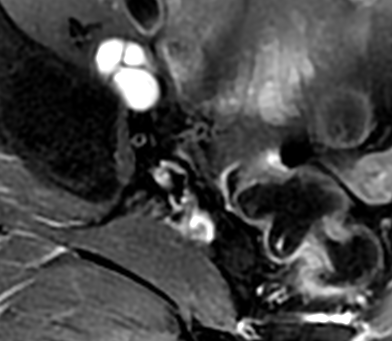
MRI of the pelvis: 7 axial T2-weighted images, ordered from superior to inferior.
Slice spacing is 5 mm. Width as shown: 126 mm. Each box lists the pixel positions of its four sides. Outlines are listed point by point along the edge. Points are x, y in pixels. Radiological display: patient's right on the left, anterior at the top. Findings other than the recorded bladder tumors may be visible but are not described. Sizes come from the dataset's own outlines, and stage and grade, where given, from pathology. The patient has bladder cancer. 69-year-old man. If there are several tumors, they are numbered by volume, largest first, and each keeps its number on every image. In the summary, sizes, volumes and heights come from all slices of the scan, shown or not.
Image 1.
This image lies above the recorded tumor.
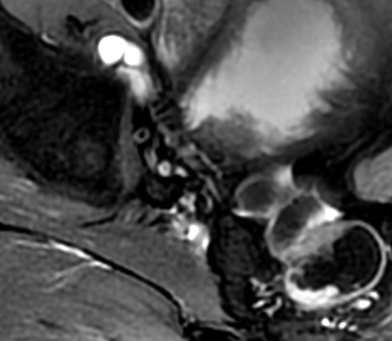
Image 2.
A bladder tumor to the patient's right of the midline measures 2.3 x 1.7 cm in this plane. Position: bladder tumor box left=192, top=109, right=263, bottom=160.
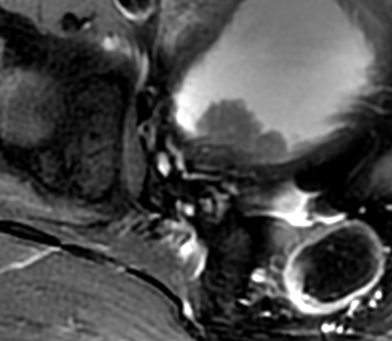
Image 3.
There is a bladder tumor on the patient's right, 3.3 x 2.3 cm on this image. Position: bladder tumor box left=188, top=98, right=287, bottom=165.
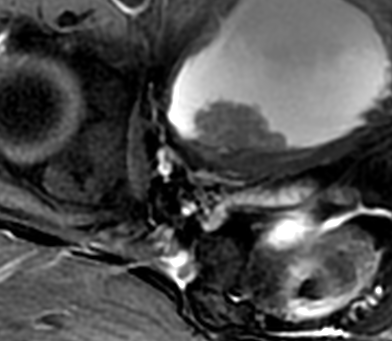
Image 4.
A bladder tumor on the patient's right measures 3.2 x 1.9 cm in this plane. Position: bladder tumor box left=194, top=94, right=285, bottom=152.
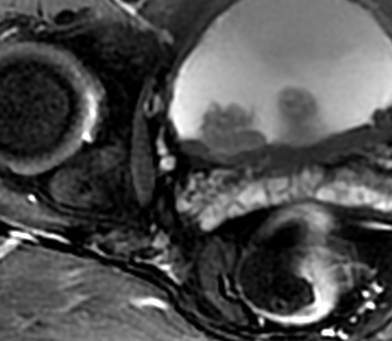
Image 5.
A bladder tumor to the patient's right of the midline measures 2.3 x 2.1 cm in this plane. Position: bladder tumor box left=201, top=100, right=267, bottom=154.
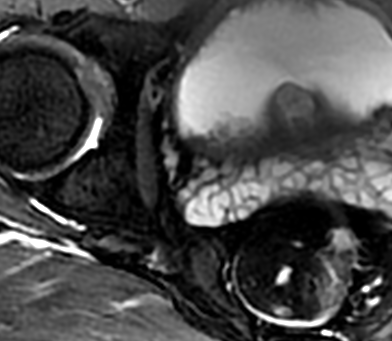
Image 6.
There is a bladder tumor on the patient's right, 1.4 x 1.0 cm on this image. This slice lies below its largest section. Position: bladder tumor box left=216, top=111, right=254, bottom=141.
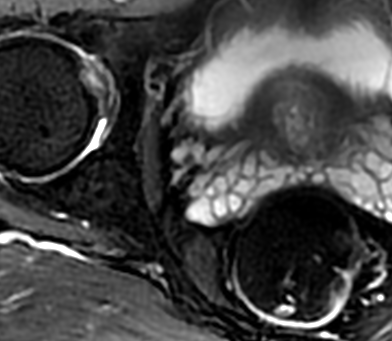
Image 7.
The slice passes just below the recorded tumor.
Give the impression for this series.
- There is one recorded bladder tumor.
- The tumor: 3.3 x 2.3 x 2.5 cm on the patient's right, about 7 mL; largest cross-section at or near image 3.
- On pathology this was non-muscle-invasive (T1, invading subepithelial connective tissue) and high grade.